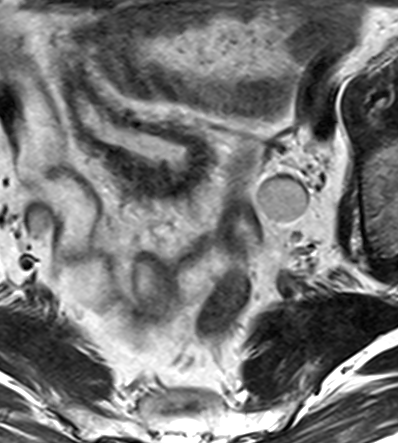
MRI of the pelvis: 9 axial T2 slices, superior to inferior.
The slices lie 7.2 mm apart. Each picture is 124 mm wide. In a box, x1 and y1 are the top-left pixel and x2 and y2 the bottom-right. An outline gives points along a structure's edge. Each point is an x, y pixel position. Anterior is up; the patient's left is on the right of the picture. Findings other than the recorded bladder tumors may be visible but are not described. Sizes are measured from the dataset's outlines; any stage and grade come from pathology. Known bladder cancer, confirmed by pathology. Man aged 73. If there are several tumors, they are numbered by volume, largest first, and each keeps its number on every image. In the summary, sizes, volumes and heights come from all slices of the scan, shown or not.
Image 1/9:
The slice passes just above the recorded tumor.
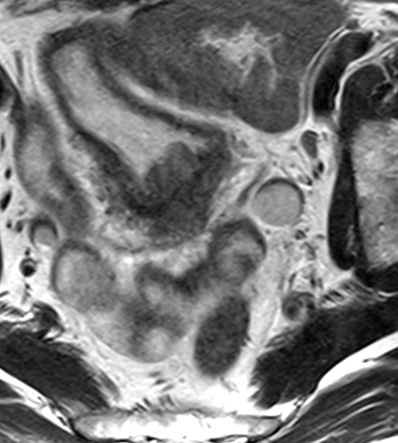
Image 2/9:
A bladder mass is seen; it measures 29 x 24 mm on this slice. This slice lies above its largest section. Position: bladder mass box x1=148 y1=141 x2=225 y2=229.
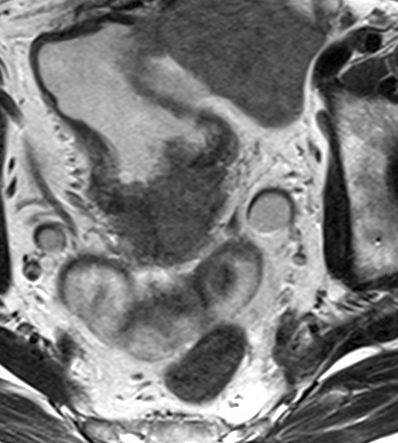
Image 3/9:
A bladder mass is seen; it measures 43 x 36 mm on this slice. Position: bladder mass box x1=105 y1=139 x2=225 y2=263.
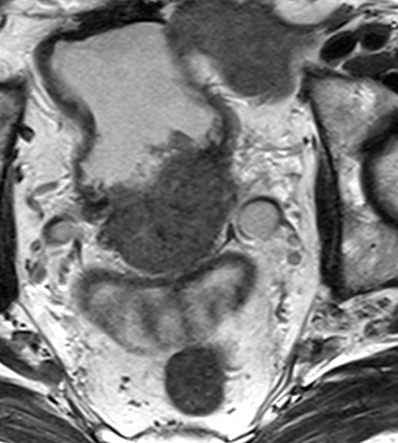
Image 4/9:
A bladder mass measures 46 x 41 mm in this plane. Position: bladder mass box x1=95 y1=128 x2=228 y2=272.
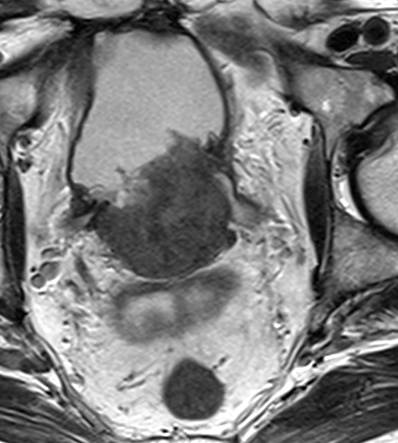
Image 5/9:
A bladder mass measures 48 x 42 mm in this plane. Position: bladder mass box x1=90 y1=130 x2=226 y2=278.
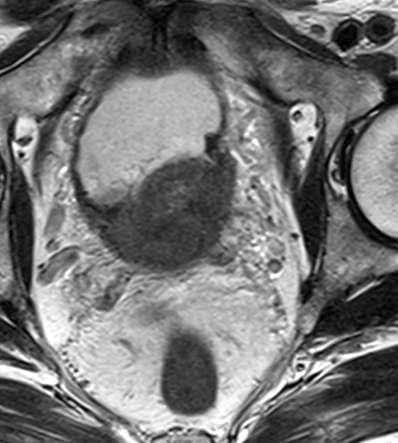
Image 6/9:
A bladder mass is seen; it measures 50 x 32 mm on this slice. Position: bladder mass box x1=89 y1=155 x2=236 y2=272.
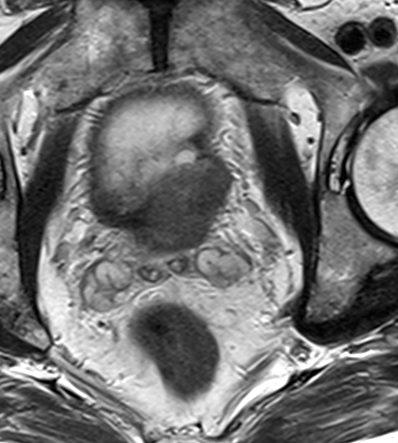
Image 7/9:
A bladder mass is seen; it measures 38 x 27 mm on this slice. Position: bladder mass box x1=117 y1=153 x2=231 y2=249.
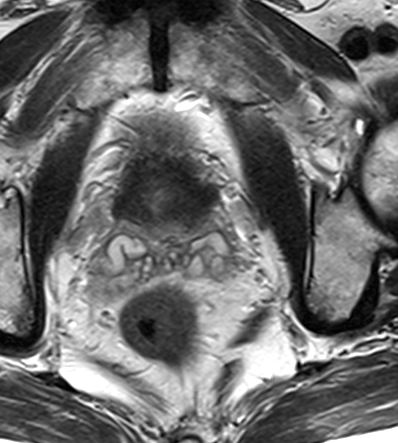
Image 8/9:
A bladder mass is seen; it measures 23 x 19 mm on this slice. It is larger on other slices. Position: bladder mass box x1=147 y1=181 x2=213 y2=238.
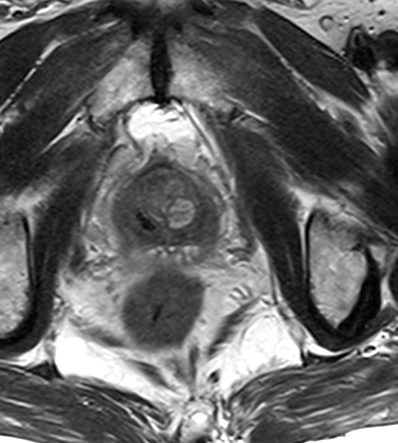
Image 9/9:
The slice passes just below the recorded tumor.
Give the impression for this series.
There is one recorded bladder tumor. The tumor: 46 x 46 x 54 mm, about 44 mL; largest cross-section at or near image 4. Recorded pathology: muscle-invasive, T3.